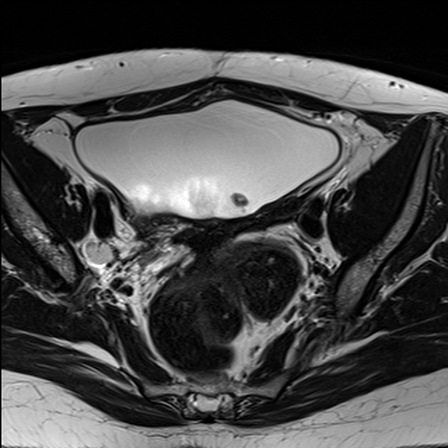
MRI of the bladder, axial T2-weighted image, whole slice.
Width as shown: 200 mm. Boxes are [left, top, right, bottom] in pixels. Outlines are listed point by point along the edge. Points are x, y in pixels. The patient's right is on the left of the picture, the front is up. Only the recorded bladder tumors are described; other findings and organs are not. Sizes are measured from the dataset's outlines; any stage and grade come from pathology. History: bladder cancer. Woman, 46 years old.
There is a tumor, 12 x 8 mm on this image.
[{"name": "tumor", "at": "box [230, 192, 248, 215]"}]
Recorded pathology: non-muscle-invasive, Ta.